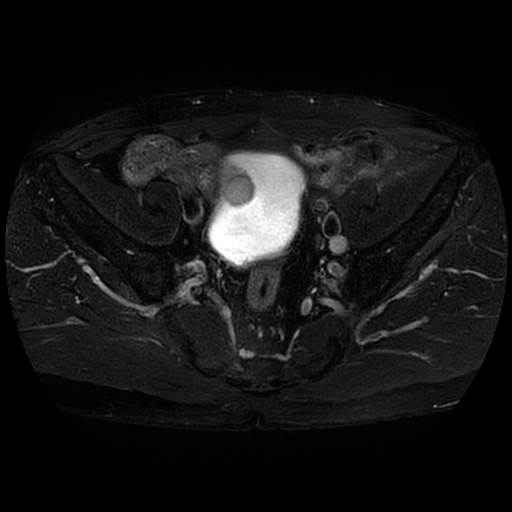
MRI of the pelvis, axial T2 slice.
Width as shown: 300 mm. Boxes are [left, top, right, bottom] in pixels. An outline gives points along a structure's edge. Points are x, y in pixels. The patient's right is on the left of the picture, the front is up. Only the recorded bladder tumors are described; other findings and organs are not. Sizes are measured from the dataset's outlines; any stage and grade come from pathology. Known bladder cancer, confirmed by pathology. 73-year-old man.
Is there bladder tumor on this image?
A bladder tumor measures 31 x 21 mm in this plane.
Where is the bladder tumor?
Outline 229,155 231,163 239,165 251,176 253,185 253,194 249,202 234,206 219,191 216,169 217,162.
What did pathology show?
Pathology: non-muscle-invasive bladder cancer, pT1, high grade.